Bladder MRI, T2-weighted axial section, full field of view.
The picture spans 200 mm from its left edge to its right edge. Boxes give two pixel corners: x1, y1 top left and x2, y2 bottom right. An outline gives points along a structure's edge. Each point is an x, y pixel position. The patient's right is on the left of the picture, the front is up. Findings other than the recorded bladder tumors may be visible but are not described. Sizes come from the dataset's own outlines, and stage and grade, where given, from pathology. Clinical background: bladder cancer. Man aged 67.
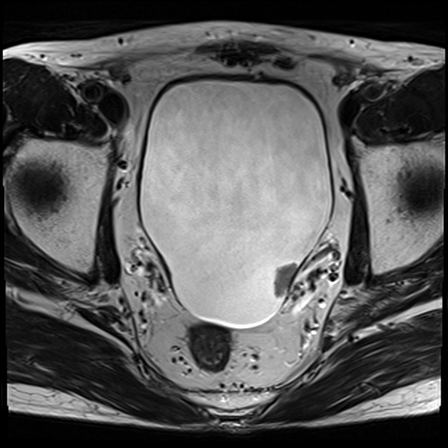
A bladder tumor on the patient's left measures 18 x 9 mm in this plane.
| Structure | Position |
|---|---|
| bladder tumor | box x1=273 y1=260 x2=297 y2=297 |
Pathology: non-muscle-invasive bladder cancer, pTa, low grade.